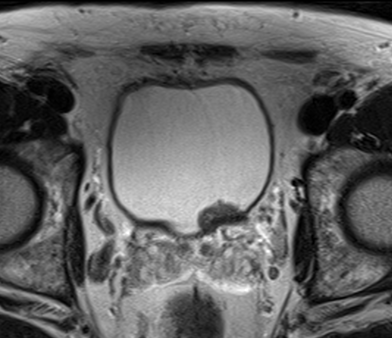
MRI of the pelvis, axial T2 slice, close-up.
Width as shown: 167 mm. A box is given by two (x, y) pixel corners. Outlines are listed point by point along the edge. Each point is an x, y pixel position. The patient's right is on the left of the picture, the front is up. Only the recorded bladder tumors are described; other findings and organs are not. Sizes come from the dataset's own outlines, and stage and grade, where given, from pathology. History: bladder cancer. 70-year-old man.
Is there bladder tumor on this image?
There is a bladder tumor, 22 x 12 mm on this image.
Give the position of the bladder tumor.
Outline (218, 199) (237, 203) (237, 207) (244, 210) (243, 216) (222, 218) (213, 222) (207, 229) (199, 231) (200, 228) (196, 225) (196, 212).
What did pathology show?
Pathology recorded a high-grade, non-muscle-invasive tumor (pTa).